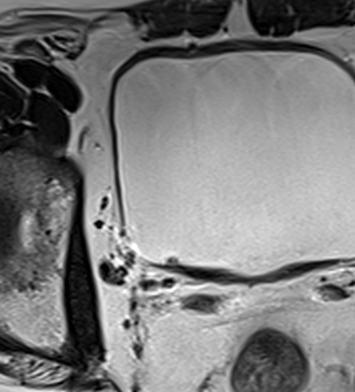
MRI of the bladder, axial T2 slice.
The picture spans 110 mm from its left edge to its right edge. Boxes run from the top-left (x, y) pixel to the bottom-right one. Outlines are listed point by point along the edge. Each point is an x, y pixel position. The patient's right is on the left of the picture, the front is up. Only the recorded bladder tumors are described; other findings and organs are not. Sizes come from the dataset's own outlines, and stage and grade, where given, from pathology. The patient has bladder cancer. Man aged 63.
[{"name": "mass", "at": "box (164, 257) to (177, 264)"}]
There is a mass on the patient's right, 5 x 3 mm on this image.
Pathology: non-muscle-invasive bladder cancer, pT1, high grade.